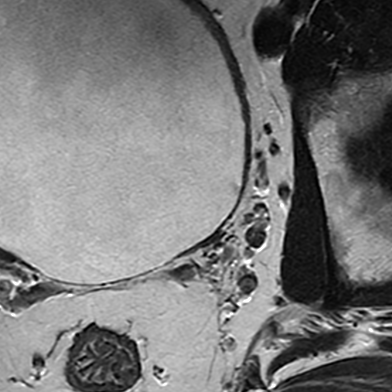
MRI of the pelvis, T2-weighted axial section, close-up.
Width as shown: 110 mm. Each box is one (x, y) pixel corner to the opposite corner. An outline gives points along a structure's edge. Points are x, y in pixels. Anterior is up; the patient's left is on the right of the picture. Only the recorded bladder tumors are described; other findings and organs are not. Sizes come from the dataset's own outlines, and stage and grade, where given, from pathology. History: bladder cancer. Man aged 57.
A bladder tumor to the patient's left of the midline measures 4 x 2 mm in this plane. It is larger on other slices.
[{"name": "bladder tumor", "at": "box (230, 182) to (238, 194)"}]